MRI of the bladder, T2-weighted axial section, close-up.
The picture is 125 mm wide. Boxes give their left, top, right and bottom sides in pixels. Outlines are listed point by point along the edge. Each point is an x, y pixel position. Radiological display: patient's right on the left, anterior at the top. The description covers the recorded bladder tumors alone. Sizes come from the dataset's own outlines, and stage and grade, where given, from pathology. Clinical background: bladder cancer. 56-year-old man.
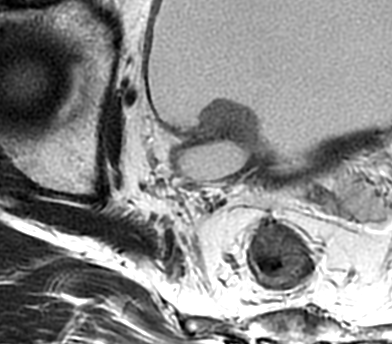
Findings: A bladder tumor is seen on the patient's right; it measures 22 x 17 mm on this slice.
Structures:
- Bladder tumor: box left=190, top=98, right=257, bottom=146
Pathology result: pT2, invading muscle; high grade.